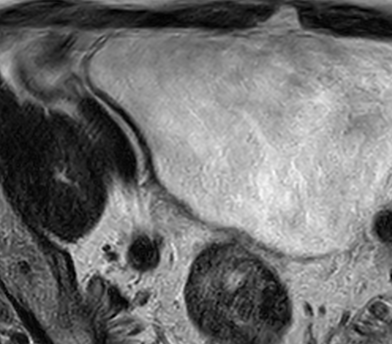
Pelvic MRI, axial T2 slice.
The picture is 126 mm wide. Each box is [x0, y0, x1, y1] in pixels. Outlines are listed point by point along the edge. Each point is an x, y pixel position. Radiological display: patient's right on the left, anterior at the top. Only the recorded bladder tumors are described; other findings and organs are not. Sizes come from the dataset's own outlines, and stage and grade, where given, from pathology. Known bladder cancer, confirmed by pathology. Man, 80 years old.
There is a bladder mass to the patient's right of the midline, 14 x 5 mm on this image. It is larger on other slices.
[{"name": "bladder mass", "at": "outline 147,177 155,179 172,191 180,204 166,203 147,190 144,185"}]